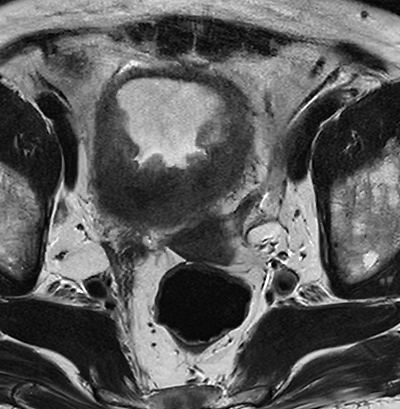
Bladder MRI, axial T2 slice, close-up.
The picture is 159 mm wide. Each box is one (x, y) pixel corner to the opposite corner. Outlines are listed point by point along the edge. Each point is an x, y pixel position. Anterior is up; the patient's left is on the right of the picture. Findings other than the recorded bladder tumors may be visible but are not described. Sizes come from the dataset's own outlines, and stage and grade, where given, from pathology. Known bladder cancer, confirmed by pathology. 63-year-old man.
The bladder mass occupies outline 214,75 238,85 253,123 252,147 236,184 210,211 193,218 149,229 109,222 92,200 88,164 90,120 101,94 115,94 145,155 160,154 169,166 183,167 203,123 226,123 223,100 211,85.
A bladder mass measures 75 x 64 mm in this plane.
Pathology recorded a high-grade, muscle-invasive tumor (pT2).